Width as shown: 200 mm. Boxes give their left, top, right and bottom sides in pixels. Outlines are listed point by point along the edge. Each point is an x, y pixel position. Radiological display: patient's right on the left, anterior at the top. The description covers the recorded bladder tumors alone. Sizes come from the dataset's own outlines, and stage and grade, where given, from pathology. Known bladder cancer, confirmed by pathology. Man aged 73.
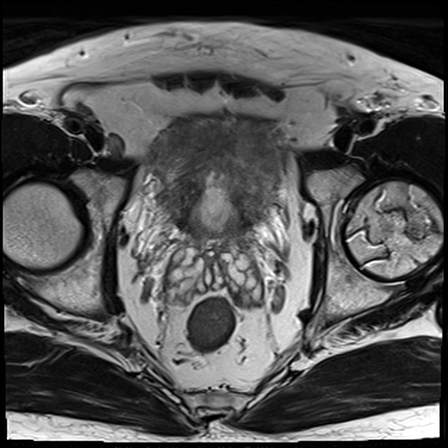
Bladder MRI, axial T2-weighted image.
There is a bladder tumor, 7 x 6 mm on this image. It is larger on other slices.
The bladder tumor occupies box left=210, top=210, right=223, bottom=222.